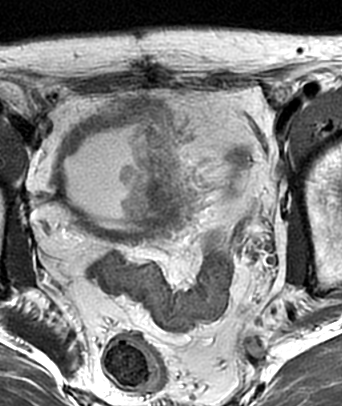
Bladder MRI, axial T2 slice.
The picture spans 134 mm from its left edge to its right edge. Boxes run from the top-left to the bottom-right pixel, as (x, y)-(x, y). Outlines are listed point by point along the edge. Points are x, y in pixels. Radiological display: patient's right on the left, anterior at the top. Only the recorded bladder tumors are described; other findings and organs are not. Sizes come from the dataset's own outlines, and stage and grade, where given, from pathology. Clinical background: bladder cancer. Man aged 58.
Tumor: box (120, 120)-(180, 226).
There is a tumor, 42 x 25 mm on this image. This slice lies above its largest section.